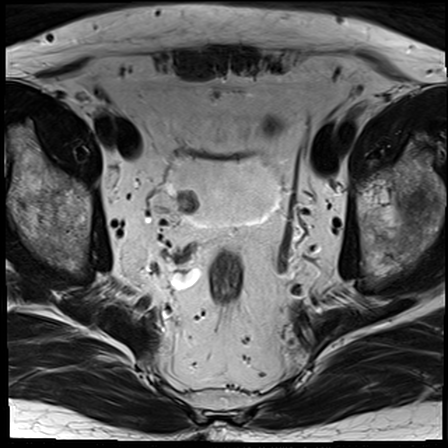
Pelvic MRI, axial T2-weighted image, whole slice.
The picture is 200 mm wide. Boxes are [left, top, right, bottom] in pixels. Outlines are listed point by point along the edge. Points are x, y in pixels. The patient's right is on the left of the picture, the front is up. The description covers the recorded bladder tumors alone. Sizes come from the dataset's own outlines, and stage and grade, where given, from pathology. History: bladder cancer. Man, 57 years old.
There is a tumor to the patient's right of the midline, 13 x 11 mm on this image.
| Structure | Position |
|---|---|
| tumor | box [175, 190, 199, 213] |
Pathology recorded a low-grade, non-muscle-invasive tumor (pTa).